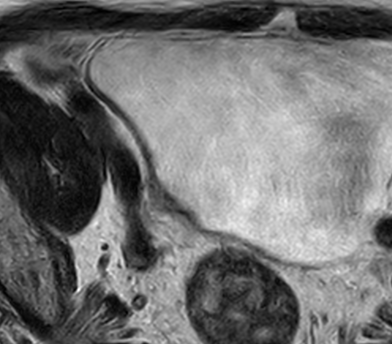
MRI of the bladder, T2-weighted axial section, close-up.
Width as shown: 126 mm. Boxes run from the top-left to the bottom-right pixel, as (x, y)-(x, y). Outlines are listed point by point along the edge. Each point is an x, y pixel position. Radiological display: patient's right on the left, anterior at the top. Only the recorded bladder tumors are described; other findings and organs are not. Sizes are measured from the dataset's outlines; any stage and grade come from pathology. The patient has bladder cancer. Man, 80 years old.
A bladder mass is seen on the patient's right; it measures 18 x 10 mm on this slice. It is larger on other slices.
The bladder mass lies at outline (152, 168) (157, 179) (185, 209) (185, 212) (176, 209) (149, 207) (147, 179).